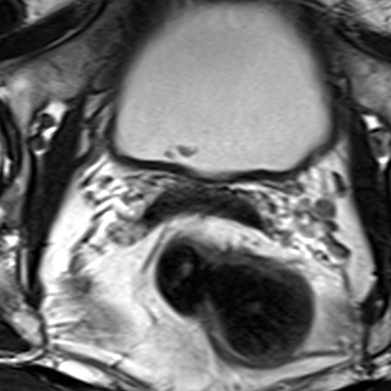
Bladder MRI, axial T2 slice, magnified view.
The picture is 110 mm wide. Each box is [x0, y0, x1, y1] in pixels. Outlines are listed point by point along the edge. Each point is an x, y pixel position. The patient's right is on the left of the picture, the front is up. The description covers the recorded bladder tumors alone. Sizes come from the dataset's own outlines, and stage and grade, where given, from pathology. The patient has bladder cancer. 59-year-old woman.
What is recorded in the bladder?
A bladder mass measures 1.1 x 0.6 cm in this plane.
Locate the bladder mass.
Box [165, 143, 199, 162].
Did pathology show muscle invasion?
Pathology result: pTa, non-invasive papillary carcinoma; low grade.